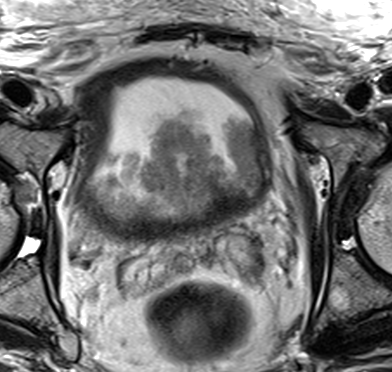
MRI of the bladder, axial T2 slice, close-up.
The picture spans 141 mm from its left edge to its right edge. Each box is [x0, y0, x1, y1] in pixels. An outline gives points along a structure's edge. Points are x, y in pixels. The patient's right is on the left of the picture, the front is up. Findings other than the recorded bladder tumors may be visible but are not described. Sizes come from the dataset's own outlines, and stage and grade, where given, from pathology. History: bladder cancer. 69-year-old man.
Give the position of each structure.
The tumor occupies outline 226,116 246,120 255,130 262,155 257,196 246,189 219,194 203,210 172,217 127,215 101,201 92,172 103,153 148,155 149,130 165,118 205,129 214,141 210,155 229,165 220,129.
There is a tumor, 6.3 x 3.6 cm on this image.
Pathology: non-muscle-invasive bladder cancer, pTa, low grade.